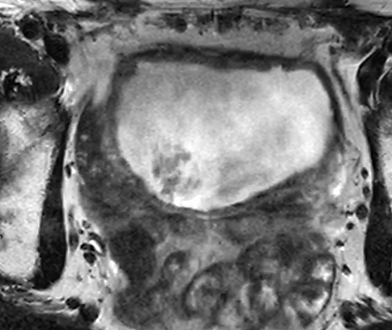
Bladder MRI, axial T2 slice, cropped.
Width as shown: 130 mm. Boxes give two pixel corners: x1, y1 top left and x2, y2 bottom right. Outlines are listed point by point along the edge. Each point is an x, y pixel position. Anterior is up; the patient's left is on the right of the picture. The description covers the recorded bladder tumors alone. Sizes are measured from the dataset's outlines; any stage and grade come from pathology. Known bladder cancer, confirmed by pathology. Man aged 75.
There is a bladder mass, 18 x 14 mm on this image. It is larger on other slices.
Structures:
- Bladder mass: box x1=151 y1=146 x2=189 y2=196